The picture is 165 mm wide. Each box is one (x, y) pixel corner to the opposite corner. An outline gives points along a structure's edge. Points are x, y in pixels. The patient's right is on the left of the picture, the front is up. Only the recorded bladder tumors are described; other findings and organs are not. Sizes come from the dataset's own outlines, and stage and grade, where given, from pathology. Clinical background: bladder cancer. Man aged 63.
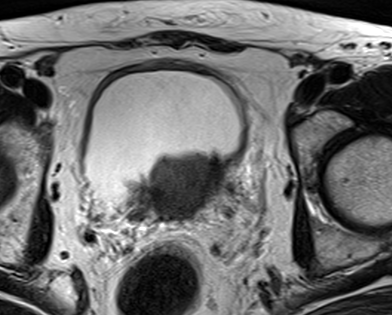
MRI of the pelvis, T2-weighted axial section.
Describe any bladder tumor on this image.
There is a tumor, 57 x 33 mm on this image.
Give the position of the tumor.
Box (114, 145) to (236, 226).
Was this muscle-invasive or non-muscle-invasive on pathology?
Pathology: muscle-invasive bladder cancer, pT2, high grade.